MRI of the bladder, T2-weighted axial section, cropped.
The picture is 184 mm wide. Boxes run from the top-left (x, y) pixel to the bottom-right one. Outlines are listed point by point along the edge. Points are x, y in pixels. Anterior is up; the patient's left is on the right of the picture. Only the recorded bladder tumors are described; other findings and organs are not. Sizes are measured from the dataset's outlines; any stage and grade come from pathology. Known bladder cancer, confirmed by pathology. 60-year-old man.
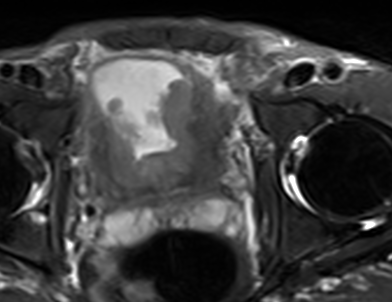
There is a mass, 78 x 65 mm on this image.
The mass occupies outline 182,68 205,70 233,101 222,178 164,201 105,201 94,184 87,147 94,122 110,101 119,98 124,129 138,159 173,147 164,119 164,91 171,80 184,77 178,70.
Recorded pathology: muscle-invasive, T4.